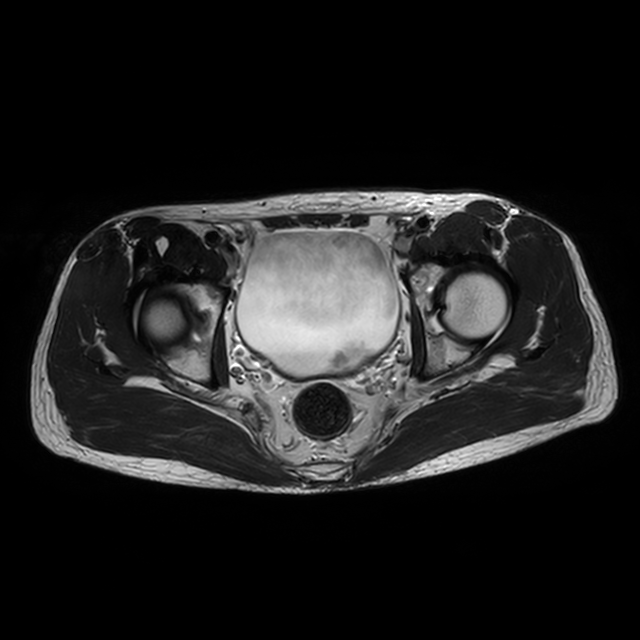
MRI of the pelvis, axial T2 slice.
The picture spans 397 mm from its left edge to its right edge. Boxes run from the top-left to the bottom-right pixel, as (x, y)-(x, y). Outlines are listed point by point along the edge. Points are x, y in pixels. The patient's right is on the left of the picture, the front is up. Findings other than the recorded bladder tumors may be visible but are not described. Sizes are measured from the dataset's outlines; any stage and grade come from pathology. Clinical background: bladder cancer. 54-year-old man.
A tumor to the patient's left of the midline measures 3.6 x 1.9 cm in this plane.
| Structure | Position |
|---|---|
| tumor | box (320, 339)-(376, 372) |
Pathology: non-muscle-invasive bladder cancer, pTa, low grade.